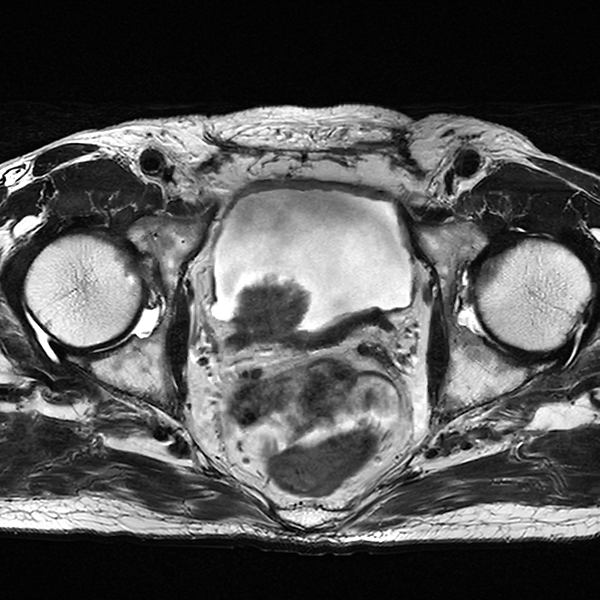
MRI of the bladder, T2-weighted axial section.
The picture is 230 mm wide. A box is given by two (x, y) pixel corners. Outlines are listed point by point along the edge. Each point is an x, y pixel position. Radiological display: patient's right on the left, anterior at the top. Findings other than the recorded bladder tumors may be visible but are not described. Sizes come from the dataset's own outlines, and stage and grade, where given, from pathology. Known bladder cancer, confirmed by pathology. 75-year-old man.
A tumor measures 3.3 x 2.4 cm in this plane.
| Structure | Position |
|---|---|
| tumor | outline (270, 274) (274, 286) (293, 281) (308, 293) (309, 304) (298, 327) (291, 332) (252, 332) (229, 323) (239, 292) |
Pathology recorded a high-grade, muscle-invasive tumor (pT3).